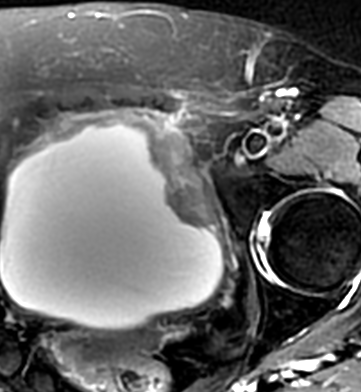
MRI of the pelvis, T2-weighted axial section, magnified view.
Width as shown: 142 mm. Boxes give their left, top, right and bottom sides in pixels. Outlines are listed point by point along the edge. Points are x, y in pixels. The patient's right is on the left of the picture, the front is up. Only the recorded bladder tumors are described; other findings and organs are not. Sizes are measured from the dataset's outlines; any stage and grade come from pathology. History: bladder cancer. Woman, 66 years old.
Findings: A bladder mass to the patient's left of the midline measures 52 x 25 mm in this plane.
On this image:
- Bladder mass: outline (142, 120) (190, 140) (190, 156) (204, 174) (220, 224) (183, 222) (161, 204) (168, 183) (152, 163) (149, 129)
On pathology this was muscle-invasive (T2, invading muscle) and high grade.